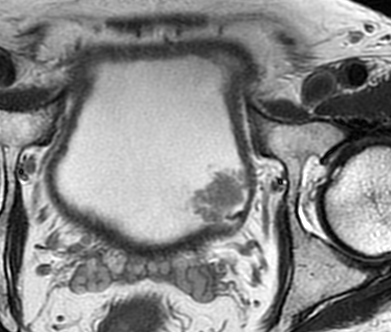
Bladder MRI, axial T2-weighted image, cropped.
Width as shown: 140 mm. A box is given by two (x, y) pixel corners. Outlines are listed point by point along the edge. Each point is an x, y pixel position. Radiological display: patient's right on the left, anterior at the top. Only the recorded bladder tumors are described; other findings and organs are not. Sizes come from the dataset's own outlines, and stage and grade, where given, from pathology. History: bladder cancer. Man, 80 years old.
A mass on the patient's left measures 26 x 18 mm in this plane. It is larger on other slices.
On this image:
- Mass: outline (219, 166) (238, 168) (247, 176) (248, 186) (241, 200) (222, 220) (205, 220) (190, 215) (185, 206) (192, 188) (207, 181)